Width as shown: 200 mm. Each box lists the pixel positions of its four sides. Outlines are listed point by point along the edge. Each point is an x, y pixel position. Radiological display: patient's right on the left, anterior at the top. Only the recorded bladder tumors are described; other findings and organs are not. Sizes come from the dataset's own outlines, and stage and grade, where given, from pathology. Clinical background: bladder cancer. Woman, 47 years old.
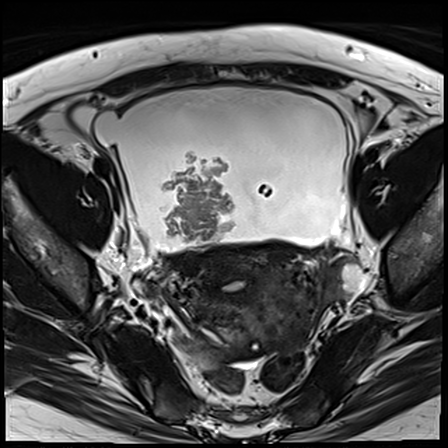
Bladder MRI, T2-weighted axial section, whole slice.
There is a bladder mass, 45 x 38 mm on this image. This slice lies above its largest section.
Bladder mass: box left=158, top=148, right=234, bottom=244.